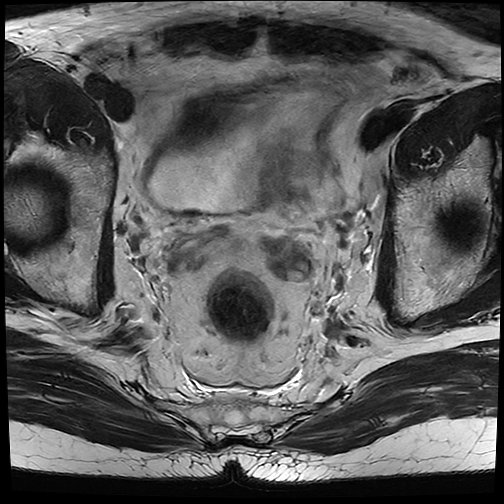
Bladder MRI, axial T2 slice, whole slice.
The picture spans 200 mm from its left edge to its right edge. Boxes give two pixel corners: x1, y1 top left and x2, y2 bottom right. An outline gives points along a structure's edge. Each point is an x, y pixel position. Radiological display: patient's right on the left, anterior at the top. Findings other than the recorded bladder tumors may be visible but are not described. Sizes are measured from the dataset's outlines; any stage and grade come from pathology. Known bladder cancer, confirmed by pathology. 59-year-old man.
The bladder mass lies at box x1=247 y1=144 x2=329 y2=211.
There is a bladder mass, 39 x 21 mm on this image.
Pathology recorded a high-grade, muscle-invasive tumor (pT3).